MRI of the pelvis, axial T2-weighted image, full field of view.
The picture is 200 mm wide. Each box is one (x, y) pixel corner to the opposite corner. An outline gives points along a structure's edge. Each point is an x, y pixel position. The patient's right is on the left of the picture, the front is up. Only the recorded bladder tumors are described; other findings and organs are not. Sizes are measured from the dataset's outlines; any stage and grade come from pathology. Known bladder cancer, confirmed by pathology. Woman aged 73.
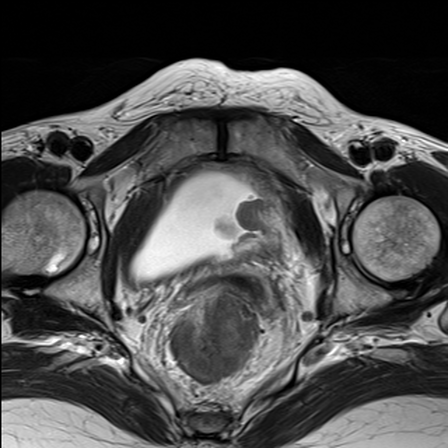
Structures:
- Tumor area 1: box (235, 193) to (282, 244)
- Tumor area 2: box (214, 214) to (259, 254)
Two tumor areas are recorded; sizes are in this plane. Area 1: 2.6 x 1.9 cm to the patient's left of the midline. Area 2: 2.2 x 1.5 cm.
Pathology, the same for each: non-muscle-invasive, pTa, high grade.